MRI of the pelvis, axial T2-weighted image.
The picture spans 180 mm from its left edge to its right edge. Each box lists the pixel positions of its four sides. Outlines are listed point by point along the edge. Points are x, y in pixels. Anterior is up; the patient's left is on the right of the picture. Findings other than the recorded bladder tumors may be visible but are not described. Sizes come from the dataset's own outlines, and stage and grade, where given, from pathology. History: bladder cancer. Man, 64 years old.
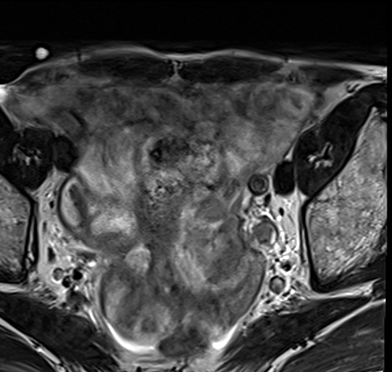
Two tumor areas are recorded; sizes are in this plane. Area 1: 44 x 30 mm on the patient's left, above its largest section. Area 2: 13 x 12 mm on the patient's left.
Tumor area 1 occupies box left=181, top=191, right=246, bottom=287.
Tumor area 2 occupies box left=249, top=219, right=274, bottom=246.